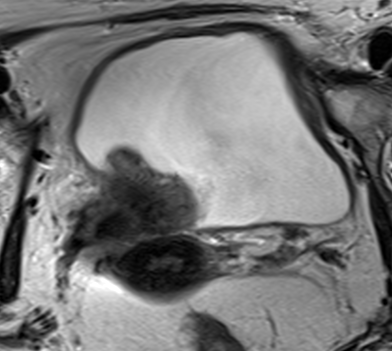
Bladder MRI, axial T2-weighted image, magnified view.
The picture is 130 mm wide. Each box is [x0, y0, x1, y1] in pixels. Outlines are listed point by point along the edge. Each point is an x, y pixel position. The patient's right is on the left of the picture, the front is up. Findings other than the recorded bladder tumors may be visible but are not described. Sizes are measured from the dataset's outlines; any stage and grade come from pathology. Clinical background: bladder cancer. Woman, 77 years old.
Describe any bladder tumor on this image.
There is a bladder tumor, 41 x 17 mm on this image.
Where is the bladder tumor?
Outline 117,143 136,143 153,168 179,172 200,200 205,213 204,220 190,226 172,226 160,220 155,204 141,190 121,179 117,170 104,164 106,151.
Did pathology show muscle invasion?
On pathology this was muscle-invasive (T2, invading muscle) and high grade.